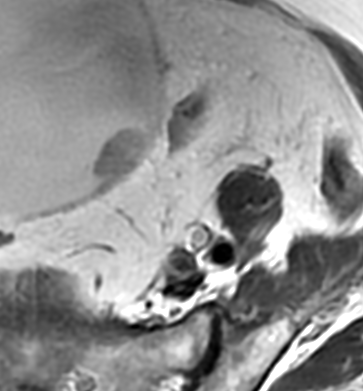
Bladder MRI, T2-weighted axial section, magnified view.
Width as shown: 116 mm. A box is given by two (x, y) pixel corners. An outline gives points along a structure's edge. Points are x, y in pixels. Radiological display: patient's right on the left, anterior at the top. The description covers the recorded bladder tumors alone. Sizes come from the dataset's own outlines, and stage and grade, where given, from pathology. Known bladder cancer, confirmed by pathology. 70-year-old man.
A bladder tumor to the patient's left of the midline measures 26 x 12 mm in this plane.
Bladder tumor: outline (133, 126) (149, 133) (142, 153) (109, 186) (96, 193) (104, 186) (104, 179) (93, 171) (93, 162) (100, 149) (111, 138).
Pathology result: pT1, invading subepithelial connective tissue; high grade.